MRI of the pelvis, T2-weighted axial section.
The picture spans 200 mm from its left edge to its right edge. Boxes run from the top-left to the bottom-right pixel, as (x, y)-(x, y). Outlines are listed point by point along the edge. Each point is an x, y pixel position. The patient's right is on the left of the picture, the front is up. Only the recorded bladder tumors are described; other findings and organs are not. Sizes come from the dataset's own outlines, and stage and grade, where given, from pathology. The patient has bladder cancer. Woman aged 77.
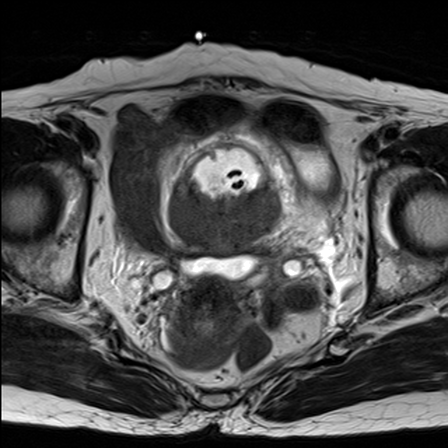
[{"name": "mass", "at": "box (167, 164)-(282, 254)"}]
A mass is seen; it measures 53 x 42 mm on this slice.
Pathology recorded a high-grade, muscle-invasive tumor (pT4).